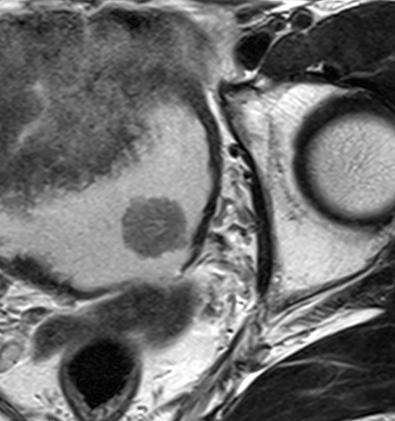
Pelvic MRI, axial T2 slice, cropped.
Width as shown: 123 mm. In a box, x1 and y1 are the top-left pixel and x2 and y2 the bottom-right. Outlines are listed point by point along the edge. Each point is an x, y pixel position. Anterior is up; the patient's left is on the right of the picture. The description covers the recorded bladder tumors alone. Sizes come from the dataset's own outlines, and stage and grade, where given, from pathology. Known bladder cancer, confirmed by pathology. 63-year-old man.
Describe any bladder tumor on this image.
A mass on the patient's left measures 23 x 22 mm in this plane.
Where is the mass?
Box x1=121 y1=197 x2=190 y2=258.
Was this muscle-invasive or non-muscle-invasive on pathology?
Recorded pathology: non-muscle-invasive, Ta.